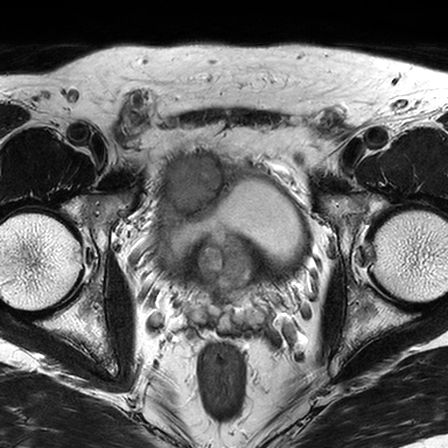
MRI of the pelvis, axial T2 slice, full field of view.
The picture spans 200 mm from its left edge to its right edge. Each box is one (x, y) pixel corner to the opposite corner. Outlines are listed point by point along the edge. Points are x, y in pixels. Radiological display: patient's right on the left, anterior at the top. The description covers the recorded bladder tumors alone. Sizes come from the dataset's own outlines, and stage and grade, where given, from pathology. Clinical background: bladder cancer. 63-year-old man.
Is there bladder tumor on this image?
A mass measures 5.3 x 3.2 cm in this plane.
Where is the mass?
Box (153, 149) to (249, 239).
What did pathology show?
Pathology recorded a high-grade, muscle-invasive tumor (pT3).